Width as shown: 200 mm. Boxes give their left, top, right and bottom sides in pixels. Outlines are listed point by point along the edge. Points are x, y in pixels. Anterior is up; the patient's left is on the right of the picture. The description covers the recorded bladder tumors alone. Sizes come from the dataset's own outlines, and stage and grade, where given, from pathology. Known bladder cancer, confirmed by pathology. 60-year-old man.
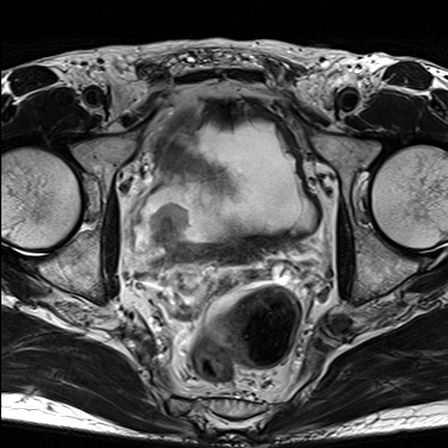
Pelvic MRI, axial T2 slice.
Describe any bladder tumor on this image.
A tumor to the patient's right of the midline measures 2.4 x 2.0 cm in this plane.
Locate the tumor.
Outline (165, 203) (178, 203) (188, 209) (191, 223) (182, 230) (189, 241) (170, 254) (164, 247) (156, 247) (150, 238) (150, 217).
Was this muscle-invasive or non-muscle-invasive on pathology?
On pathology this was non-muscle-invasive (T1, invading subepithelial connective tissue) and high grade.